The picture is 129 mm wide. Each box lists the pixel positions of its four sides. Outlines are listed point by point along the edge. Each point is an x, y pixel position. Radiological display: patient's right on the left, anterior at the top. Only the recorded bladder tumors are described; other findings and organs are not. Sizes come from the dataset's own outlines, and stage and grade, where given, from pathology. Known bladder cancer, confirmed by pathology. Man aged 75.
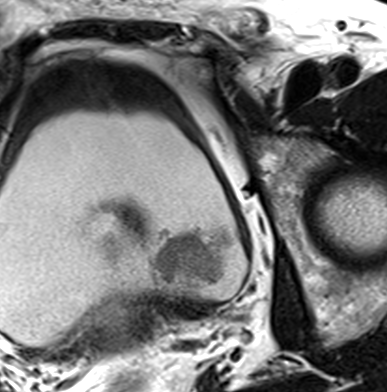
MRI of the bladder, T2-weighted axial section, close-up.
Findings: There is a tumor to the patient's left of the midline, 3.0 x 2.7 cm on this image.
On this image:
- Tumor: outline (217, 225) (225, 225) (234, 234) (234, 244) (221, 255) (223, 275) (199, 290) (204, 298) (171, 292) (152, 259) (167, 242) (159, 231) (167, 229) (171, 236) (178, 236) (195, 227) (204, 231)
Pathology result: pTa, non-invasive papillary carcinoma; low grade.